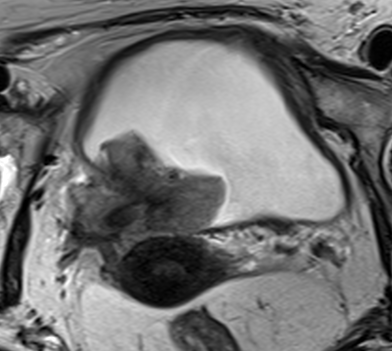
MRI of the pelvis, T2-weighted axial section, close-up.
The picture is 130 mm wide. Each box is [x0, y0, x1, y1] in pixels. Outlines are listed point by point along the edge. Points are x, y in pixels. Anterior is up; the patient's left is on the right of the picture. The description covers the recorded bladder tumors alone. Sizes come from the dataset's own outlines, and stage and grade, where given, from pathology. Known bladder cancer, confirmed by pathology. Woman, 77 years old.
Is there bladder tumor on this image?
A mass measures 4.8 x 2.8 cm in this plane.
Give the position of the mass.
Outline 117,132 141,136 164,164 222,175 228,196 211,219 190,234 173,235 158,228 149,196 132,179 96,158 100,153 96,145.
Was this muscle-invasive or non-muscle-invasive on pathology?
Pathology: muscle-invasive bladder cancer, pT2, high grade.